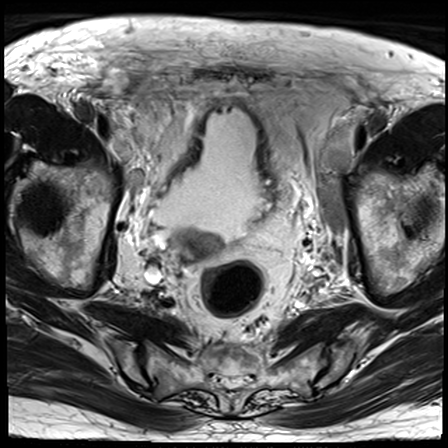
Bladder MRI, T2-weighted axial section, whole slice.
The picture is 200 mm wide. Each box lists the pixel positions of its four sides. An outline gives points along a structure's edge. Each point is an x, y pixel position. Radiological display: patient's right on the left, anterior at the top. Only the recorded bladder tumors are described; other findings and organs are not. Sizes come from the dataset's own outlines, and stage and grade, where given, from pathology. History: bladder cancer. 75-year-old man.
There is a bladder mass, 2.7 x 1.6 cm on this image. Its largest section is on another slice.
The bladder mass occupies outline (191, 224) (219, 234) (224, 241) (223, 249) (205, 259) (200, 259) (193, 255) (188, 245) (171, 248) (165, 242) (165, 240) (174, 234) (177, 226) (188, 227).